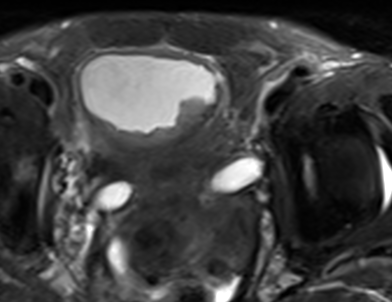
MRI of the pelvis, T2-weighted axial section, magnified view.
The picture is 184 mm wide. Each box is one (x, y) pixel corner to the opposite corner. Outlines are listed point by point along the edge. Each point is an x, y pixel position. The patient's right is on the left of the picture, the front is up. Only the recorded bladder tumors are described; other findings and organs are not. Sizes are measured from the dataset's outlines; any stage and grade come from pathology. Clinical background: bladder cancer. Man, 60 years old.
There is a tumor, 78 x 59 mm on this image.
[{"name": "tumor", "at": "box (88, 91) to (250, 208)"}]
Recorded pathology: muscle-invasive, T4.